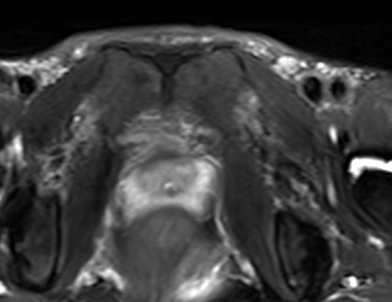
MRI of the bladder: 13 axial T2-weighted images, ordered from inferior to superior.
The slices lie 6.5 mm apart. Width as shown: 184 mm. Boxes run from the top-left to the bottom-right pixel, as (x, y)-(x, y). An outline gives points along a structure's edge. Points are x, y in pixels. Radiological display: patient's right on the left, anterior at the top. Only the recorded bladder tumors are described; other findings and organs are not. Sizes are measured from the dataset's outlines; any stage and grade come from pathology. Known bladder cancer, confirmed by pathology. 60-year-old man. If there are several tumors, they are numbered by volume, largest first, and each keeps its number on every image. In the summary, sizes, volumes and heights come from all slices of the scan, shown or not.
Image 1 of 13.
This image lies below the recorded tumor.
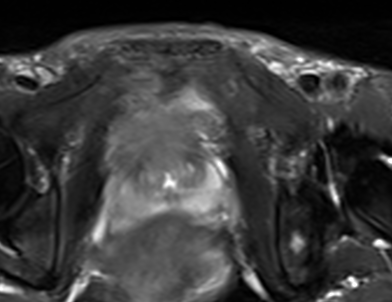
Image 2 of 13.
A tumor measures 47 x 34 mm in this plane. It is larger on other slices. Position: tumor box (109, 100)-(199, 169).
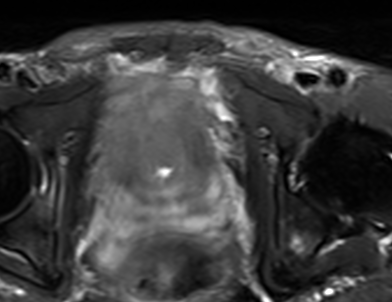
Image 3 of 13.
A tumor measures 60 x 59 mm in this plane. Position: tumor box (98, 72)-(213, 187).
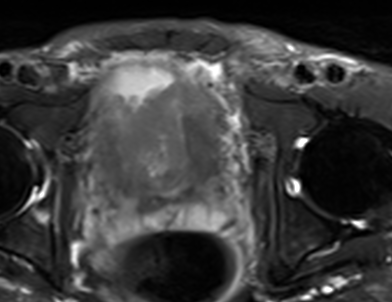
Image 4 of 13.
There is a tumor, 72 x 69 mm on this image. Position: tumor box (95, 67)-(229, 204).
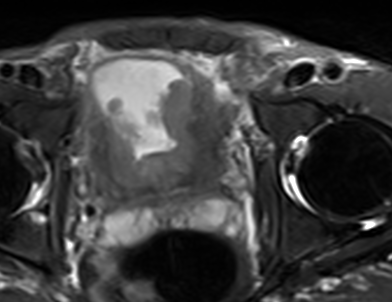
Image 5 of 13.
A tumor measures 78 x 65 mm in this plane. Position: tumor box (86, 67)-(234, 204).
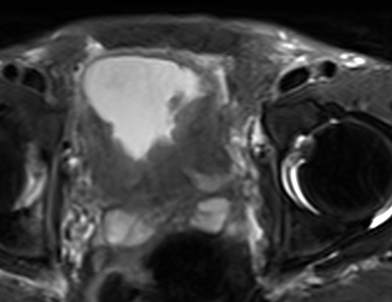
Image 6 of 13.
There is a tumor, 82 x 73 mm on this image. Position: tumor box (81, 70)-(234, 206).
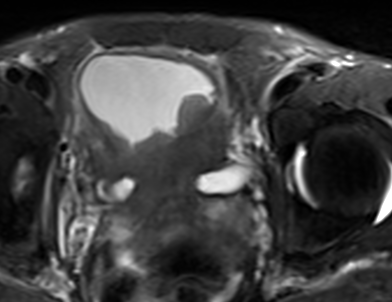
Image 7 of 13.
A tumor is seen; it measures 71 x 63 mm on this slice. Position: tumor box (81, 91)-(232, 218).
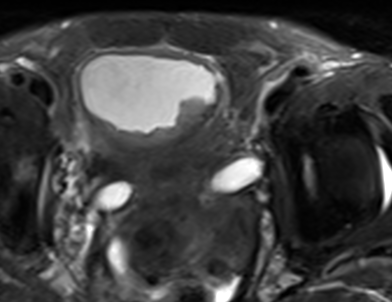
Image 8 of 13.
A tumor is seen; it measures 78 x 59 mm on this slice. Position: tumor box (88, 91)-(250, 208).
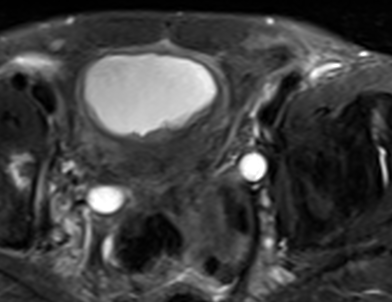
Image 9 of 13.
A tumor is seen; it measures 75 x 51 mm on this slice. Position: tumor box (72, 93)-(225, 190).
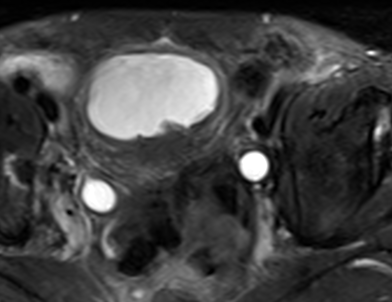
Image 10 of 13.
A tumor is seen; it measures 69 x 32 mm on this slice. Its largest section is on another slice. Position: tumor box (79, 105)-(222, 178).
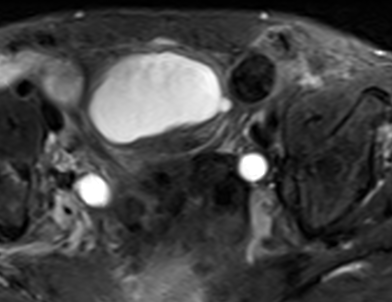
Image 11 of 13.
A tumor measures 62 x 18 mm in this plane. It is larger on other slices. Position: tumor outline (210, 115) (222, 115) (224, 119) (208, 143) (201, 150) (189, 154) (164, 154) (161, 157) (145, 157) (136, 161) (119, 161) (108, 154) (98, 145) (96, 138) (112, 143) (140, 140) (152, 133) (182, 129) (191, 122) (205, 122).
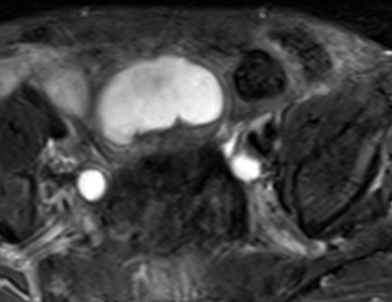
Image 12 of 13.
A tumor measures 52 x 15 mm in this plane. This slice lies above its largest section. Position: tumor outline (175, 119) (182, 119) (187, 124) (203, 124) (212, 119) (222, 124) (222, 131) (215, 138) (205, 133) (201, 136) (175, 136) (173, 138) (166, 138) (147, 147) (145, 150) (150, 154) (143, 159) (129, 159) (122, 157) (117, 152) (124, 143) (131, 143) (150, 129) (166, 129).
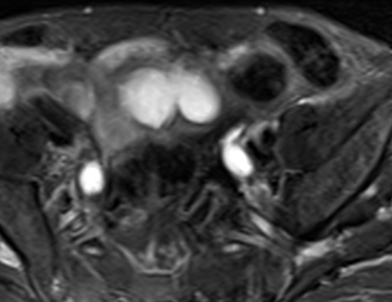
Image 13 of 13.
The slice passes just above the recorded tumor.
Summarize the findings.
- A single bladder tumor is recorded.
- The tumor: 72 x 69 x 72 mm, about 136 mL; largest cross-section at or near image 4.
- Recorded pathology: muscle-invasive, T4.